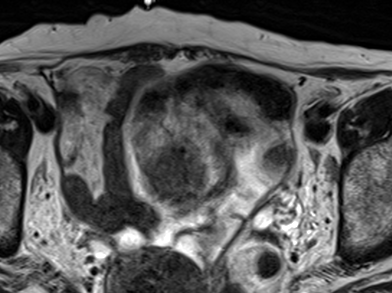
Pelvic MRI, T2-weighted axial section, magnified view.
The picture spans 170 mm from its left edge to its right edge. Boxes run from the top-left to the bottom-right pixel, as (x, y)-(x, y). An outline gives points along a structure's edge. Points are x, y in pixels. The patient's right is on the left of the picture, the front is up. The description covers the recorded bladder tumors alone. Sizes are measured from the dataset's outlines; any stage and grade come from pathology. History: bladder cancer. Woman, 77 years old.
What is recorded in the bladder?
A tumor is seen; it measures 3.2 x 2.8 cm on this slice. Its largest section is on another slice.
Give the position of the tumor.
Box (135, 145)-(206, 209).